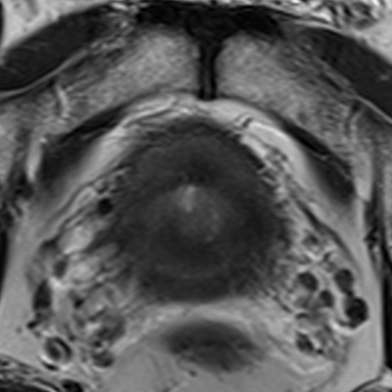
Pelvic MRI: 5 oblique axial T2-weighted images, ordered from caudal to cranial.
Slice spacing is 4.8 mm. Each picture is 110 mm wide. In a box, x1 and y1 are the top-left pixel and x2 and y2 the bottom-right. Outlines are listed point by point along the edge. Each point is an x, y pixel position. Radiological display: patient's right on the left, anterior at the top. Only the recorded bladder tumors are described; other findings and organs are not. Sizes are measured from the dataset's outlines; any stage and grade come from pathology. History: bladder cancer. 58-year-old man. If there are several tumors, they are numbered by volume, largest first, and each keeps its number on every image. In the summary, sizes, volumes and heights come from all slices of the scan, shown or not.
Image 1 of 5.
This image lies below the recorded tumor.
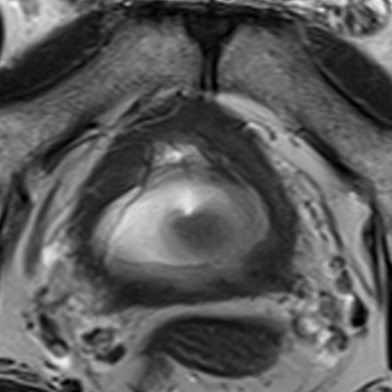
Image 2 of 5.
A bladder tumor to the patient's left of the midline measures 15 x 12 mm in this plane. Position: bladder tumor box x1=238 y1=235 x2=280 y2=280.
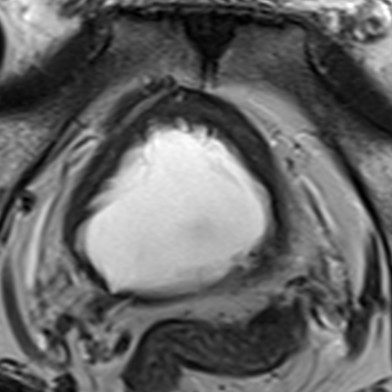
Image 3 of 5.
A bladder tumor to the patient's left of the midline measures 16 x 7 mm in this plane. Position: bladder tumor outline 279,228 284,239 281,249 273,257 255,271 239,263 244,255 268,241 268,231.
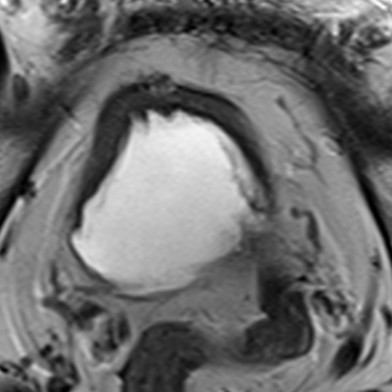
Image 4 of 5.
A bladder tumor is seen; it measures 12 x 7 mm on this slice. Its largest section is on another slice. Position: bladder tumor box x1=230 y1=219 x2=264 y2=250.
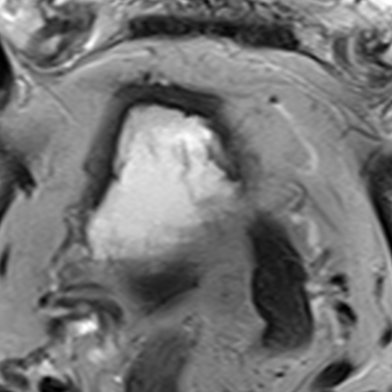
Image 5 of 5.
The slice passes just above the recorded tumor.
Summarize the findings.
A single bladder tumor is recorded. The tumor: 15 x 12 x 14 mm to the patient's left of the midline; largest cross-section at or near image 2. Pathology: muscle-invasive bladder cancer, pT3, high grade.